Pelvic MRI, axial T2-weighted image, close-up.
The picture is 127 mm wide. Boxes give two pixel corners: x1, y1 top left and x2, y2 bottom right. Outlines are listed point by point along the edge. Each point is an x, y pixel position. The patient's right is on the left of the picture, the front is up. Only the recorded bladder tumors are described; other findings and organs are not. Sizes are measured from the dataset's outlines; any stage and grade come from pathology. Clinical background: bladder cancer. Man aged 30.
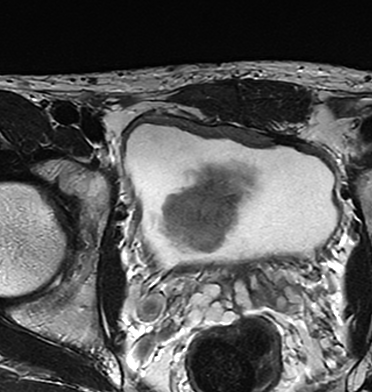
A bladder mass measures 26 x 24 mm in this plane.
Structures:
- Bladder mass: outline 193,185 207,185 225,194 231,203 231,220 225,234 208,251 175,241 160,227 167,196
Pathology recorded a high-grade, muscle-invasive tumor (pT3).